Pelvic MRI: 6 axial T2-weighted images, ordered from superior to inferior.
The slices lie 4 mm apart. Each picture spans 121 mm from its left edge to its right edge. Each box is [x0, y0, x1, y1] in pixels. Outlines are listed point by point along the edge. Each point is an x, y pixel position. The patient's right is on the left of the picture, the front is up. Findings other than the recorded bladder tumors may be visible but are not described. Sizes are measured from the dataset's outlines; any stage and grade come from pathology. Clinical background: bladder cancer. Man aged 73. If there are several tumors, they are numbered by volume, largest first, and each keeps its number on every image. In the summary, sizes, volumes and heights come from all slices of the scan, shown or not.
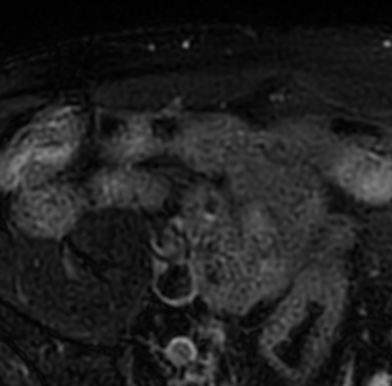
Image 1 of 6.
The slice passes just above the recorded tumor.
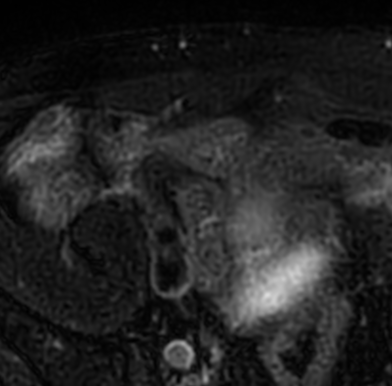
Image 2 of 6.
A mass measures 21 x 19 mm in this plane. This slice lies above its largest section. Position: mass box [227, 198, 281, 260].
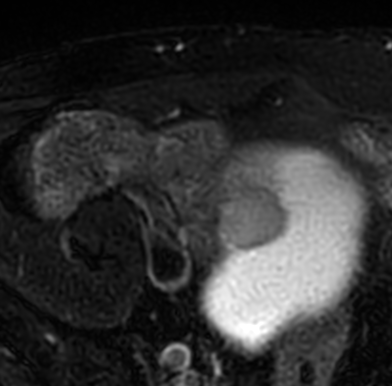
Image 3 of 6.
There is a mass, 35 x 26 mm on this image. Position: mass box [215, 145, 287, 249].
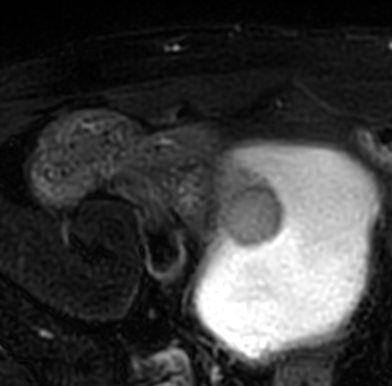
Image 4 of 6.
A mass measures 31 x 21 mm in this plane. Position: mass box [210, 149, 281, 247].
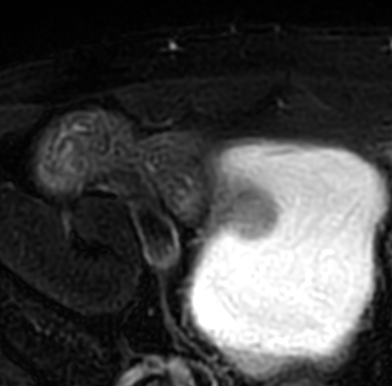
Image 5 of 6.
There is a mass, 31 x 20 mm on this image. Position: mass outline 218,151 221,155 221,166 227,183 233,187 237,178 242,178 258,193 269,195 275,202 275,210 284,220 280,227 265,229 246,240 240,239 239,223 227,223 216,229 216,220 212,212 214,183 208,170 208,160.
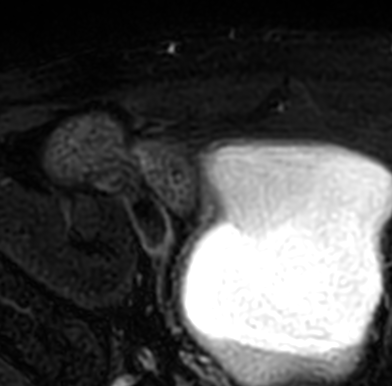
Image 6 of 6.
This image lies below the recorded tumor.
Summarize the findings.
- A single bladder tumor is recorded.
- The tumor: 35 x 26 x 16 mm, about 6 mL; largest cross-section at or near image 3.
- Recorded pathology: non-muscle-invasive, T1.